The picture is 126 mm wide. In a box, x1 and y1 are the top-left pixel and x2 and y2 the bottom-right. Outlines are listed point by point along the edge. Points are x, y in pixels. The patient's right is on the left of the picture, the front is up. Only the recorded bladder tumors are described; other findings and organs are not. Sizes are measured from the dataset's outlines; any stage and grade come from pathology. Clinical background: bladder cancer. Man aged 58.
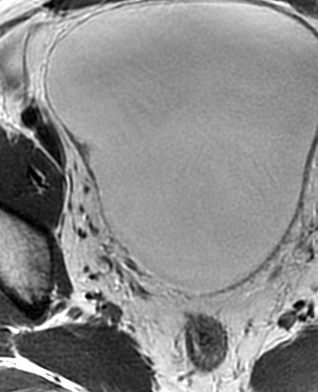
Bladder MRI, axial T2 slice, cropped.
The mass lies at outline 75,139 77,139 86,145 90,155 90,158 87,161 85,160 78,145 75,142.
A mass is seen to the patient's right of the midline; it measures 10 x 4 mm on this slice. Its largest section is on another slice.